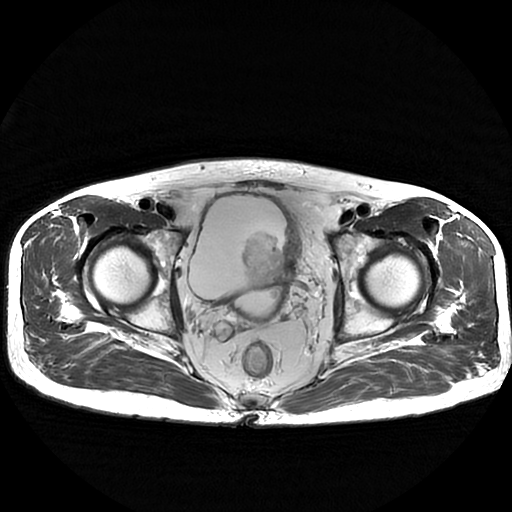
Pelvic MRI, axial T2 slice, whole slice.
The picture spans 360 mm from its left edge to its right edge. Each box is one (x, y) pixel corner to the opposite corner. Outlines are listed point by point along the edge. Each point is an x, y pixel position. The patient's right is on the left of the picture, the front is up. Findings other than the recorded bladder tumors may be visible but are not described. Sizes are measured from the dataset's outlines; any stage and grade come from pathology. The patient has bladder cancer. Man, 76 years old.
A bladder mass measures 5.5 x 4.7 cm in this plane.
The bladder mass lies at box (243, 221) to (300, 296).
Pathology: muscle-invasive bladder cancer, pT2, high grade.